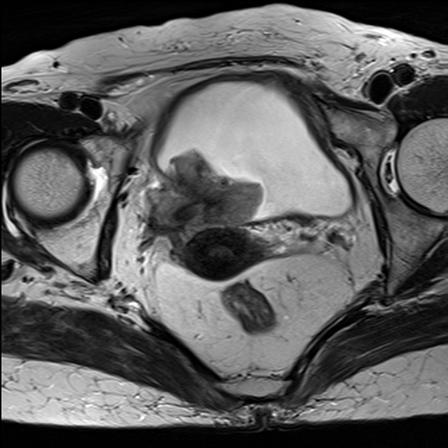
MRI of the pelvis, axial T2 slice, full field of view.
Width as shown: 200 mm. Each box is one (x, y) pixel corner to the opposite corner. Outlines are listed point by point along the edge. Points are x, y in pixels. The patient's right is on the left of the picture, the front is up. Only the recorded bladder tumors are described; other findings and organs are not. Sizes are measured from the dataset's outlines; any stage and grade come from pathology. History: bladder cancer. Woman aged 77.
Findings: There is a mass, 48 x 28 mm on this image.
On this image:
- Mass: outline 182,150 200,153 217,174 261,182 265,198 252,214 237,226 224,227 213,221 206,198 193,185 167,170 170,165 167,160
Pathology: muscle-invasive bladder cancer, pT2, high grade.